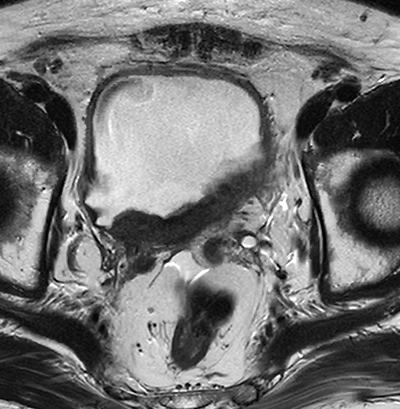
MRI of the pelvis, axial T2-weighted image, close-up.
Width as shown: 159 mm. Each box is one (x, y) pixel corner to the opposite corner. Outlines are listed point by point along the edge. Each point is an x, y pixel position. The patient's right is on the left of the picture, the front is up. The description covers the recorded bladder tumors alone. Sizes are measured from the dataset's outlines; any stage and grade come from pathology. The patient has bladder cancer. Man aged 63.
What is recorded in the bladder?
There is a bladder mass, 76 x 31 mm on this image. It is larger on other slices.
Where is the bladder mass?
Outline 263,124 272,139 273,157 247,215 174,246 129,245 113,237 111,222 130,207 167,214 194,201 214,180 247,160.